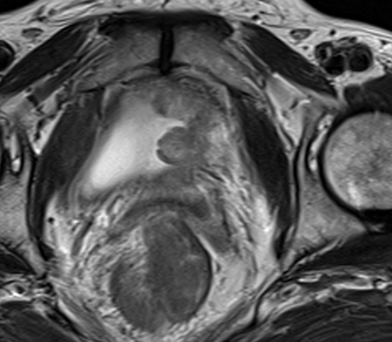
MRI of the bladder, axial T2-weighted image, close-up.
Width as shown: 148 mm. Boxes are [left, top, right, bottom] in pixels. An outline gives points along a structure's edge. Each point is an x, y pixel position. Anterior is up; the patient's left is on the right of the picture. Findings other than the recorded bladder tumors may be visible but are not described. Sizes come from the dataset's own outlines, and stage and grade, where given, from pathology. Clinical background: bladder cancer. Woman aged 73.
There are two recorded tumor areas on this image, sized in this plane. Area 1: 1.8 x 1.5 cm. Area 2: 1.4 x 1.1 cm.
Tumor area 1 is seen at box [156, 125, 202, 163].
Tumor area 2 occupies box [149, 88, 175, 120].
Each is recorded as non-muscle-invasive (pTa), high grade.